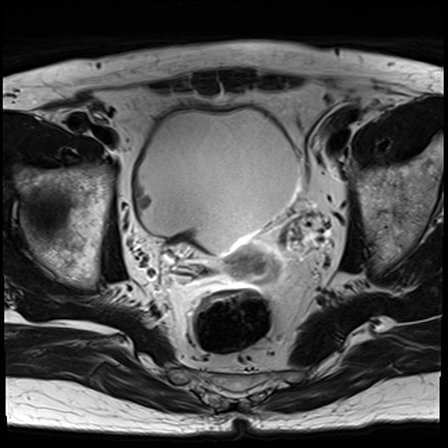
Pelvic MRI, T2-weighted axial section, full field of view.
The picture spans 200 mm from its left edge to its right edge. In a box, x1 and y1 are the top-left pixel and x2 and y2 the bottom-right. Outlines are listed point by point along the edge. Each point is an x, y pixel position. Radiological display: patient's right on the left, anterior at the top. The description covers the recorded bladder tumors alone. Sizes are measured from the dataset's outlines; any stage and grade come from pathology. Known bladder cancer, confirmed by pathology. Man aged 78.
The mass is seen at box x1=134 y1=175 x2=150 y2=217.
A mass is seen on the patient's right; it measures 1.9 x 0.7 cm on this slice.
Pathology: non-muscle-invasive bladder cancer, pT1, high grade.